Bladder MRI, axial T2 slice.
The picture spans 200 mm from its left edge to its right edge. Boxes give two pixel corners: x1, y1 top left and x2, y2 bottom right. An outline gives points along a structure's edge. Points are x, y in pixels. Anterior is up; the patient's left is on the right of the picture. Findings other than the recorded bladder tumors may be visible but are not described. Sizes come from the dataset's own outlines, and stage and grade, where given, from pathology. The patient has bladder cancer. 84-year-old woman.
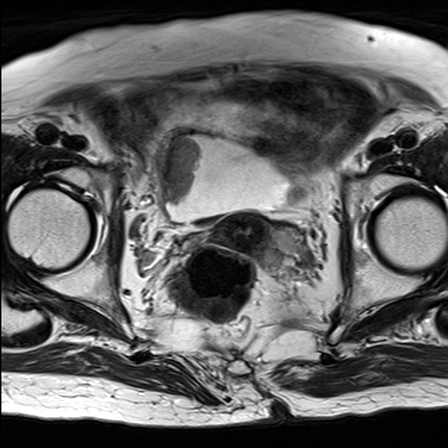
A bladder mass is seen on the patient's right; it measures 33 x 14 mm on this slice.
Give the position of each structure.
The bladder mass occupies box x1=168 y1=134 x2=201 y2=206.
Pathology: muscle-invasive bladder cancer, pT3, high grade.